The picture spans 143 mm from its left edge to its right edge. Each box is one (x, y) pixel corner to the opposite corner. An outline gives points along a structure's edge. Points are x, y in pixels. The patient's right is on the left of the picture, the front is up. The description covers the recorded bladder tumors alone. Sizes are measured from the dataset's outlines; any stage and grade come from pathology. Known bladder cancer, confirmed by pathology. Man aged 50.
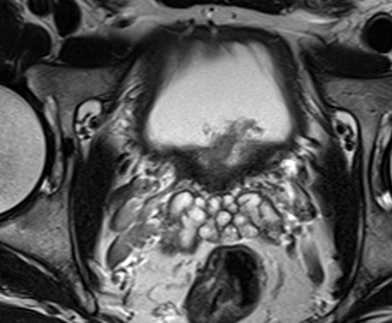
Bladder MRI, T2-weighted axial section, magnified view.
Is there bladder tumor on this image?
A mass measures 28 x 17 mm in this plane.
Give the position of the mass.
Outline 237,117 253,119 265,129 263,133 248,129 251,133 249,136 246,133 232,145 230,153 220,167 208,169 201,165 196,148 206,146 212,141 210,134 203,131 203,124 208,124 215,134 225,129 227,121.
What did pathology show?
On pathology this was non-muscle-invasive (Ta, non-invasive papillary carcinoma) and low grade.